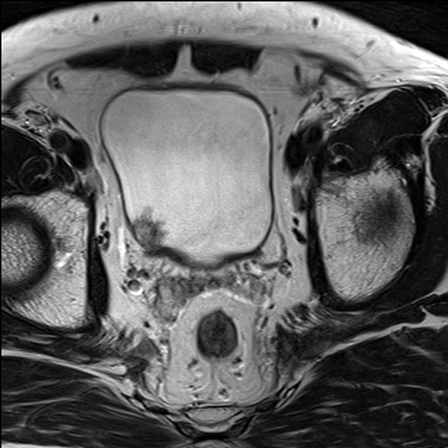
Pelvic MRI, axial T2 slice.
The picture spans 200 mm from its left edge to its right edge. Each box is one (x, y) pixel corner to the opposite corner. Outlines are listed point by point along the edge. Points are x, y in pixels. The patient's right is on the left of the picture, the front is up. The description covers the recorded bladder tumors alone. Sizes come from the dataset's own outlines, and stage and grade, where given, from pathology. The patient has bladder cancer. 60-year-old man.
A bladder tumor is seen on the patient's right; it measures 19 x 15 mm on this slice.
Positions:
- Bladder tumor: outline 146,206 150,206 153,219 164,220 160,228 168,230 168,233 165,233 160,240 160,245 143,242 136,235 132,223 135,221 136,214 139,216 146,210
Pathology: non-muscle-invasive bladder cancer, pTa, low grade.